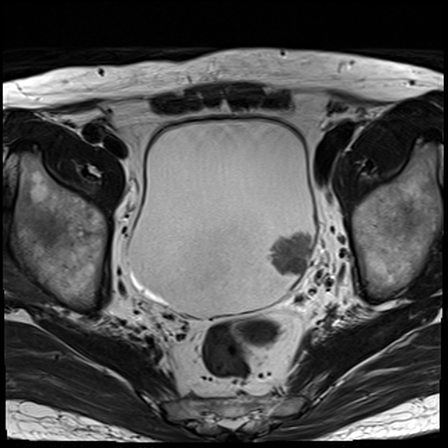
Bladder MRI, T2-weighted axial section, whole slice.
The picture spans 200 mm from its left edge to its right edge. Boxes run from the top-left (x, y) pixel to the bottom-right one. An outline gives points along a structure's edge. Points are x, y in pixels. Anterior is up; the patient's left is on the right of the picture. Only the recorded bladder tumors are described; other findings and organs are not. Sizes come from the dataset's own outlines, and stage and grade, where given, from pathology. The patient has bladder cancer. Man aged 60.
A mass to the patient's left of the midline measures 24 x 20 mm in this plane.
On this image:
- Mass: box (266, 228) to (313, 275)
On pathology this was non-muscle-invasive (Ta, non-invasive papillary carcinoma) and low grade.